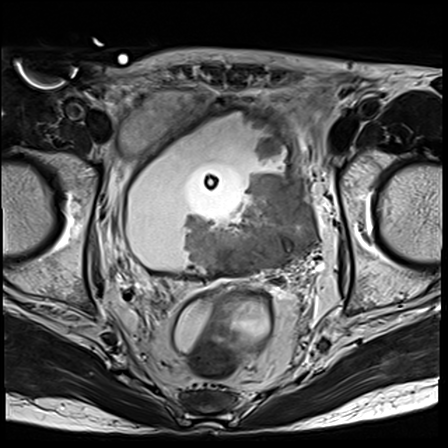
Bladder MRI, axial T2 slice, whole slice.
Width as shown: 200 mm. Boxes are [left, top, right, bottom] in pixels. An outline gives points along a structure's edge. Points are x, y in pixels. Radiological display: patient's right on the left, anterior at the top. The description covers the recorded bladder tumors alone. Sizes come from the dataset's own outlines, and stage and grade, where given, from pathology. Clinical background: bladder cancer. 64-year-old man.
A bladder mass is seen mainly on the patient's left; it measures 8.3 x 6.1 cm on this slice.
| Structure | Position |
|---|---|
| bladder mass | box [181, 101, 320, 278] |
Pathology recorded a high-grade, muscle-invasive tumor (pT4).